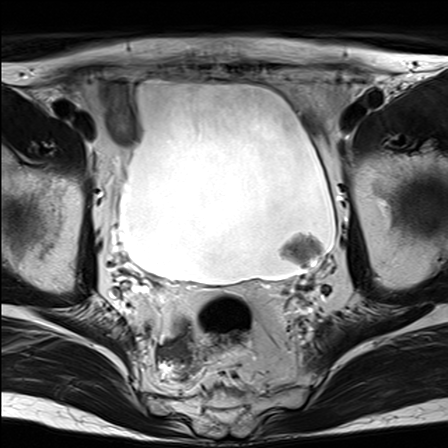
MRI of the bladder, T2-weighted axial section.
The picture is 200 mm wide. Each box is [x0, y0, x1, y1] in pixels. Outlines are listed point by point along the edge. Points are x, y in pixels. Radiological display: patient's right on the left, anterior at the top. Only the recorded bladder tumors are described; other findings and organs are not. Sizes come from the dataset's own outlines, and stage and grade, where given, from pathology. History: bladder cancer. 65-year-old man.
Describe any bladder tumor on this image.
A mass to the patient's left of the midline measures 2.2 x 1.8 cm in this plane.
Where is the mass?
Outline 293,233 311,234 324,247 321,261 312,259 310,268 301,268 280,259 277,249.
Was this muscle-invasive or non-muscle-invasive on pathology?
Pathology result: pT1, invading subepithelial connective tissue; high grade.